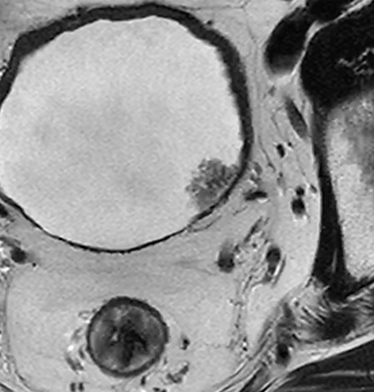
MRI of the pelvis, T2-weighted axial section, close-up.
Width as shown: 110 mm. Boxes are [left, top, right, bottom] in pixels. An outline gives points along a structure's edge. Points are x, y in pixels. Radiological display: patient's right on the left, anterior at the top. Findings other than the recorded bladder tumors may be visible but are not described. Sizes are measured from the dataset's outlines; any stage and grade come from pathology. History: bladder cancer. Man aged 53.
There is a bladder tumor on the patient's left, 1.8 x 1.3 cm on this image.
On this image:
- Bladder tumor: box [184, 159, 238, 210]
Pathology recorded a low-grade, non-muscle-invasive tumor (pTa).